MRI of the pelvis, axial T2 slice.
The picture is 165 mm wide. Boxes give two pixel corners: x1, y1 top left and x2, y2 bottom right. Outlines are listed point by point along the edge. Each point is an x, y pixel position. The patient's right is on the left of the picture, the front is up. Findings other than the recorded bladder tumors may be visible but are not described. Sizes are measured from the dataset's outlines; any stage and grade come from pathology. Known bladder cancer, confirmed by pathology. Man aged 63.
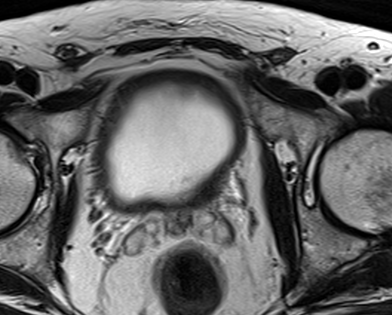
A mass measures 5 x 3 mm in this plane. Its largest section is on another slice.
The mass occupies box x1=182 y1=175 x2=192 y2=181.